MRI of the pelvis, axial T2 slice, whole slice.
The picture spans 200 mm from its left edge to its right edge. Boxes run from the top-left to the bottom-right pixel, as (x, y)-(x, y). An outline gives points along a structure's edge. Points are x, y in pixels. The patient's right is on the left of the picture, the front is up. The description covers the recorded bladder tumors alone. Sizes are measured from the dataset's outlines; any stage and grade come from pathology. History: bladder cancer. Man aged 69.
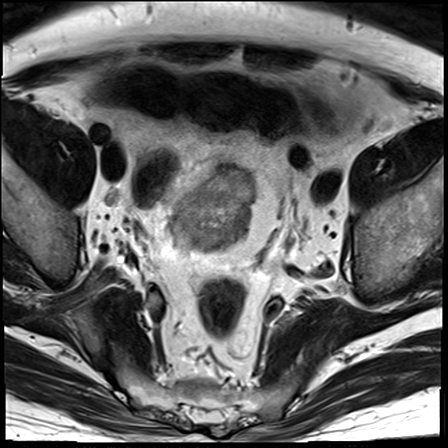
The mass is seen at box (165, 162)-(258, 255).
A mass is seen; it measures 4.9 x 3.7 cm on this slice.
Pathology result: pT2, invading muscle; high grade.